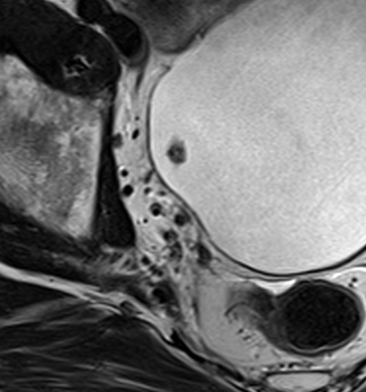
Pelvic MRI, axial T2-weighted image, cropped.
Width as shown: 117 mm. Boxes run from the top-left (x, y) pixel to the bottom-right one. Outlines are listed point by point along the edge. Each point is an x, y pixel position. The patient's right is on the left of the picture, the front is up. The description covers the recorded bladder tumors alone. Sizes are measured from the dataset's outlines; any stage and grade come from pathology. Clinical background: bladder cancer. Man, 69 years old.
There is a bladder tumor to the patient's right of the midline, 10 x 7 mm on this image. Its largest section is on another slice.
The bladder tumor occupies box (166, 138) to (186, 165).